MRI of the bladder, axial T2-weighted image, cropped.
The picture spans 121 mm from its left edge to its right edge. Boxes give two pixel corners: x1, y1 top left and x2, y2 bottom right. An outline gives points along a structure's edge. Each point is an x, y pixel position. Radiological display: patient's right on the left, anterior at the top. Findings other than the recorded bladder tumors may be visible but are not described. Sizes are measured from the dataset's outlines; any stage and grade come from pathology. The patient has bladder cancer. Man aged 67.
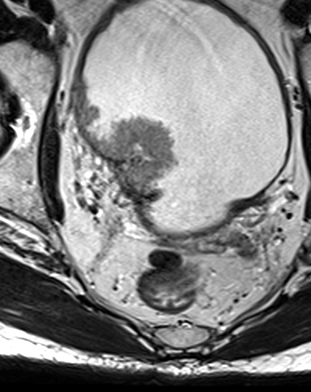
There is a mass on the patient's right, 65 x 32 mm on this image.
On this image:
- Mass: outline 82,76 88,100 98,108 92,124 96,130 106,130 112,116 136,112 167,122 175,132 176,168 157,181 164,188 156,200 157,223 143,218 143,199 120,157 101,151 80,125
Pathology result: pT2, invading muscle; high grade.